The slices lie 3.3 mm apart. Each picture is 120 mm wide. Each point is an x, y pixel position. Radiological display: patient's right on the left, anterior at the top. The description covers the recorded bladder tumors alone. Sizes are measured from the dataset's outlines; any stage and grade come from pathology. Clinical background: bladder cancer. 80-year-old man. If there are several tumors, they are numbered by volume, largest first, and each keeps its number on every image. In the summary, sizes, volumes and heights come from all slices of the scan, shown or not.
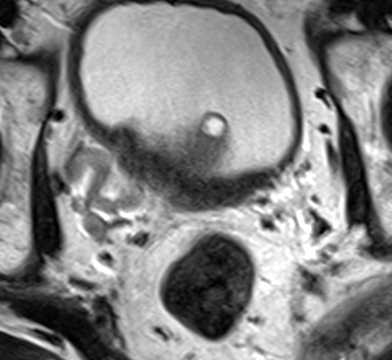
Pelvic MRI: 9 axial T2 slices, caudal to cranial.
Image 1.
This image lies below the recorded tumor.
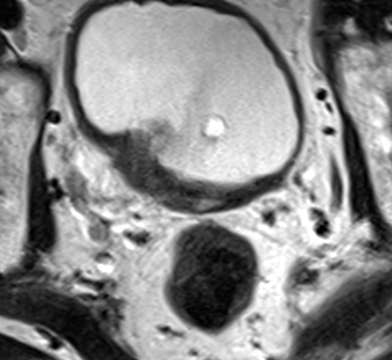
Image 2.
A tumor measures 12 x 11 mm in this plane. This slice lies below its largest section. Position: tumor (156, 132).
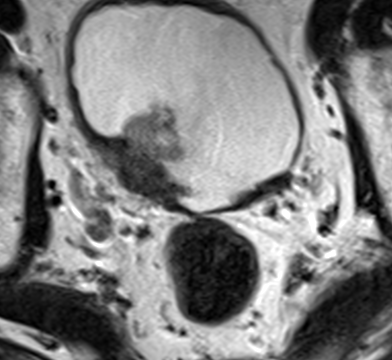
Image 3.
There is a tumor, 21 x 18 mm on this image. Position: tumor (150, 132).
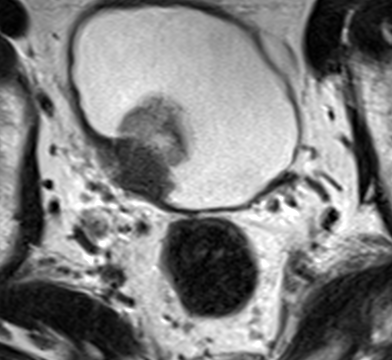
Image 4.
A tumor is seen; it measures 30 x 21 mm on this slice. Position: tumor (156, 119).
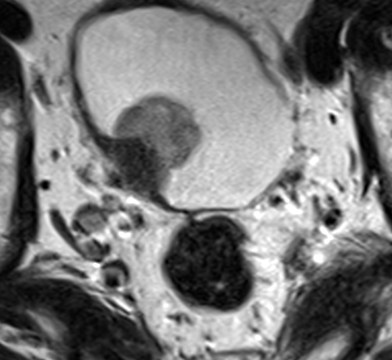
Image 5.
There is a tumor, 30 x 27 mm on this image. Position: tumor (168, 132).
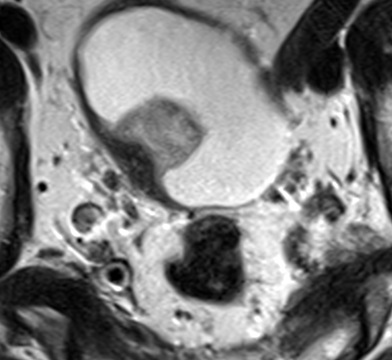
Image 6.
A tumor measures 28 x 26 mm in this plane. Position: tumor (168, 134).
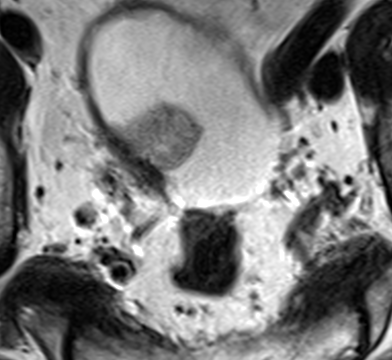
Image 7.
A tumor measures 29 x 21 mm in this plane. Position: tumor (166, 136).
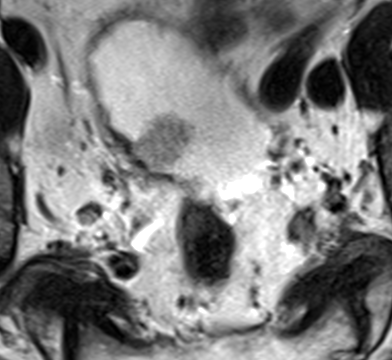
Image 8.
A tumor measures 21 x 16 mm in this plane. Position: tumor (162, 140).
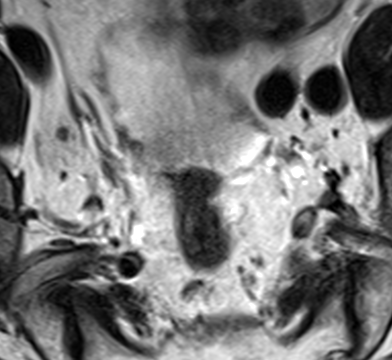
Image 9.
The slice passes just above the recorded tumor.
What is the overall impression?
There is one recorded bladder tumor. The tumor: 30 x 27 x 23 mm, about 7 mL; largest cross-section at or near image 5. Pathology recorded a high-grade, muscle-invasive tumor (pT2).